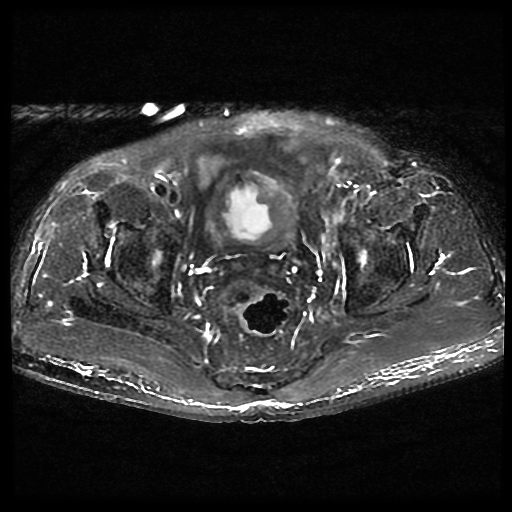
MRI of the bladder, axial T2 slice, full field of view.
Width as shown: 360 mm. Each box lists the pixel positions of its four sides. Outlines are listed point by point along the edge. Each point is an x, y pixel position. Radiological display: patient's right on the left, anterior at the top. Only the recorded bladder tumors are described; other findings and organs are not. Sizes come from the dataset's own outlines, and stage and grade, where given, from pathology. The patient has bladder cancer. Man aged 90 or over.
A mass is seen; it measures 4.7 x 4.1 cm on this slice.
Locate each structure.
The mass is seen at box left=243, top=189, right=294, bottom=253.
Pathology result: pT3, invading perivesical tissue; high grade.